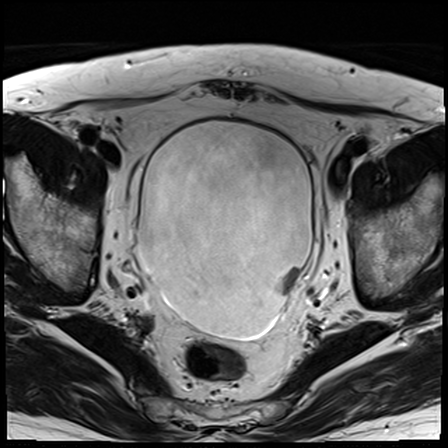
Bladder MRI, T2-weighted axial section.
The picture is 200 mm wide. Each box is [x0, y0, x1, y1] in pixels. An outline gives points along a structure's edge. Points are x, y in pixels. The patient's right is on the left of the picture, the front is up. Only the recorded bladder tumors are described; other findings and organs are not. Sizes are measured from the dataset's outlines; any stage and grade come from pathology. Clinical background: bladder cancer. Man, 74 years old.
There is a tumor to the patient's left of the midline, 1.5 x 0.8 cm on this image. It is larger on other slices.
Tumor: box [281, 265, 301, 294].